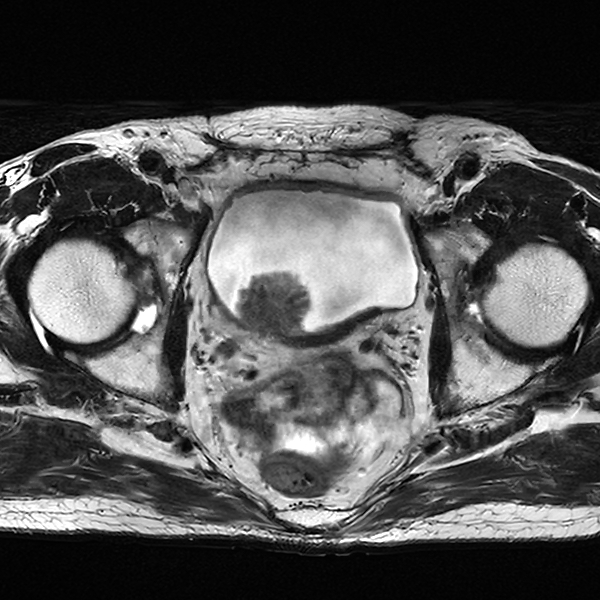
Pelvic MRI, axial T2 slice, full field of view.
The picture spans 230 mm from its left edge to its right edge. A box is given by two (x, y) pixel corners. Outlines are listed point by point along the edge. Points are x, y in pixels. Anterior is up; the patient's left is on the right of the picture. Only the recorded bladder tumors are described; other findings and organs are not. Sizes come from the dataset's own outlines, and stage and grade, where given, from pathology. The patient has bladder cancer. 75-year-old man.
There is a tumor, 3.0 x 2.6 cm on this image.
Tumor: outline (273, 271) (299, 275) (307, 287) (309, 304) (298, 327) (291, 332) (252, 332) (235, 313) (237, 295) (250, 284) (251, 275).
Recorded pathology: muscle-invasive, T3.